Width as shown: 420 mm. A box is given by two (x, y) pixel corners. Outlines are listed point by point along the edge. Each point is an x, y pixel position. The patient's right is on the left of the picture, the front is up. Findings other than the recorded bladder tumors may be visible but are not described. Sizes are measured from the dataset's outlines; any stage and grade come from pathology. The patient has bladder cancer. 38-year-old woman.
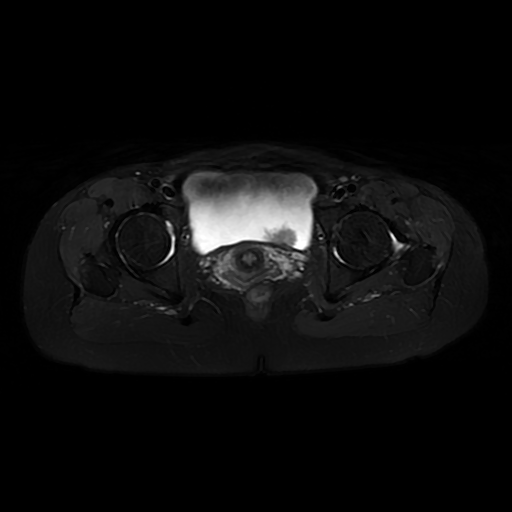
MRI of the bladder, axial T2-weighted image, whole slice.
[{"name": "mass", "at": "box (262, 222)-(297, 246)"}]
A mass to the patient's left of the midline measures 3.0 x 2.0 cm in this plane.
Pathology: non-muscle-invasive bladder cancer, pTa, high grade.